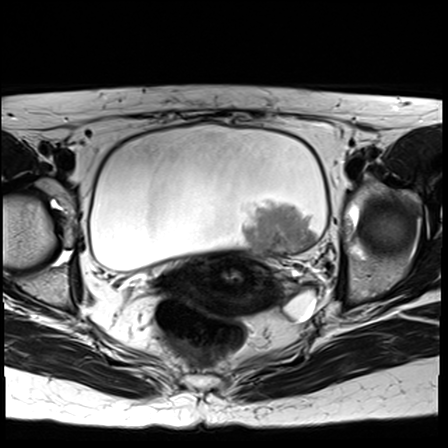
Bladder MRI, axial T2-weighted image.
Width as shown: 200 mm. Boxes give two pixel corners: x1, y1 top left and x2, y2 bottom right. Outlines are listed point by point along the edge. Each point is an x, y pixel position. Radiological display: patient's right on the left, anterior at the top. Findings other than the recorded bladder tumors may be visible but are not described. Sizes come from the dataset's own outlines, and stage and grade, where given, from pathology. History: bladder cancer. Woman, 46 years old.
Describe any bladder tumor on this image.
A mass to the patient's left of the midline measures 38 x 28 mm in this plane.
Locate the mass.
Box x1=241 y1=197 x2=320 y2=252.
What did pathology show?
On pathology this was non-muscle-invasive (Ta, non-invasive papillary carcinoma) and high grade.